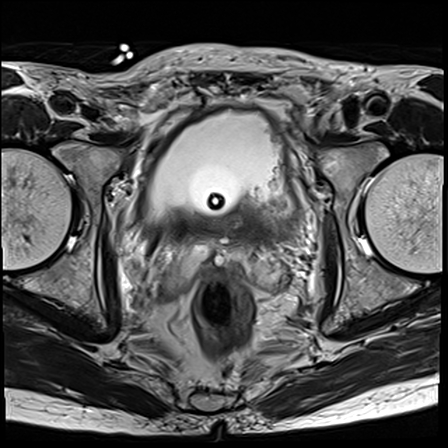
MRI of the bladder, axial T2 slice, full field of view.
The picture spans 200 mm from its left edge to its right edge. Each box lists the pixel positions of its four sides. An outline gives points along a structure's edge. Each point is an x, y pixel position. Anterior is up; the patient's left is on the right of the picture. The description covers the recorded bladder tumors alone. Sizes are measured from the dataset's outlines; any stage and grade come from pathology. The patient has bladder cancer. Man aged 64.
A tumor is seen on the patient's left; it measures 4.0 x 2.6 cm on this slice. It is larger on other slices.
[{"name": "tumor", "at": "outline (279, 150) (282, 175) (297, 206) (293, 233) (282, 238) (247, 217) (241, 205) (247, 192) (269, 177)"}]